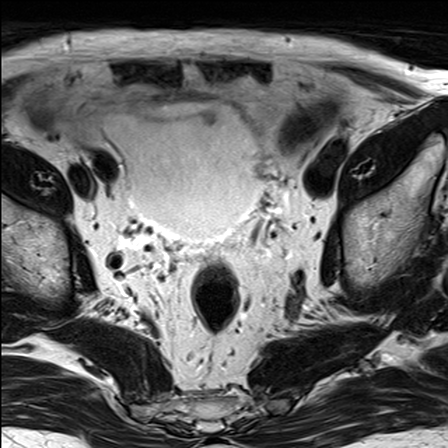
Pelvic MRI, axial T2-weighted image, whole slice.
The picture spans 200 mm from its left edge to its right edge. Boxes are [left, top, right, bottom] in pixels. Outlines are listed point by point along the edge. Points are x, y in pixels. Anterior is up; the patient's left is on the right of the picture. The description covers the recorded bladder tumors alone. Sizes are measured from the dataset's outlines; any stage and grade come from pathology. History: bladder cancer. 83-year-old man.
There are three recorded tumor areas on this image, sized in this plane. Area 1: 9 x 8 mm on the patient's left, above its largest section. Area 2: 9 x 8 mm. Area 3: 4 x 4 mm, largest section on another slice.
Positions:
- Tumor area 1: box [251, 162, 266, 181]
- Tumor area 2: box [200, 111, 217, 128]
- Tumor area 3: box [231, 108, 237, 114]
Each is recorded as non-muscle-invasive (pTa), low grade.